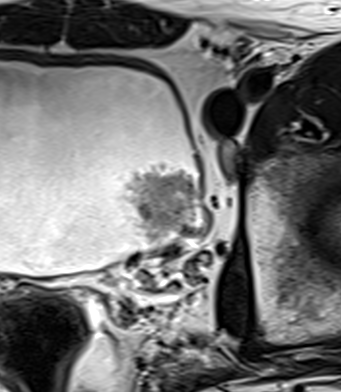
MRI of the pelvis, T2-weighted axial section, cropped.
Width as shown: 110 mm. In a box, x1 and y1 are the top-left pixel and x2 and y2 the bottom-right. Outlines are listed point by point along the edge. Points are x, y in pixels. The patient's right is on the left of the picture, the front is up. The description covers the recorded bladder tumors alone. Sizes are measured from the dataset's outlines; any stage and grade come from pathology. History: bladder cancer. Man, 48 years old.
A mass to the patient's left of the midline measures 29 x 28 mm in this plane.
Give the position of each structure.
The mass is seen at box x1=117 y1=161 x2=199 y2=242.
On pathology this was non-muscle-invasive (Ta, non-invasive papillary carcinoma) and low grade.